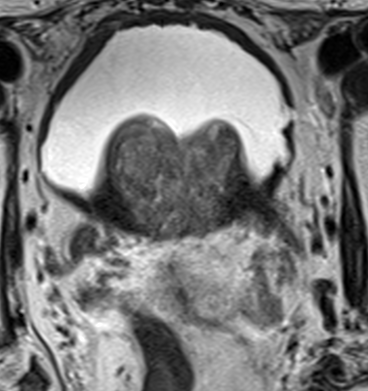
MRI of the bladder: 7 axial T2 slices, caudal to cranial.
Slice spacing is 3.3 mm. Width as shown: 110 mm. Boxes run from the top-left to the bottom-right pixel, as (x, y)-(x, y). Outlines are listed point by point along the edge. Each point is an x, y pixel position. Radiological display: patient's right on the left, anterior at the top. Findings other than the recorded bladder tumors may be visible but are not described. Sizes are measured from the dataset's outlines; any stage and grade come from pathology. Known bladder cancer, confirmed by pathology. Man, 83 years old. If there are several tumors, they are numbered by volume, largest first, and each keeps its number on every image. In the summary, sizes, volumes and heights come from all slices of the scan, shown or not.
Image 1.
This image lies below the recorded tumor.
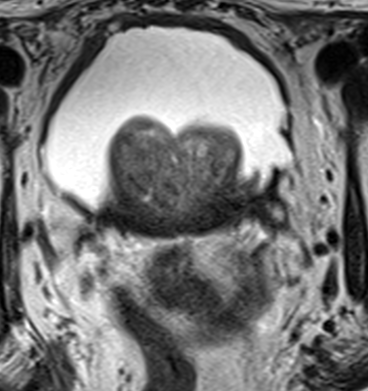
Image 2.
A tumor is seen on the patient's left; it measures 13 x 5 mm on this slice. It is larger on other slices. Position: tumor box (230, 168)-(261, 198).
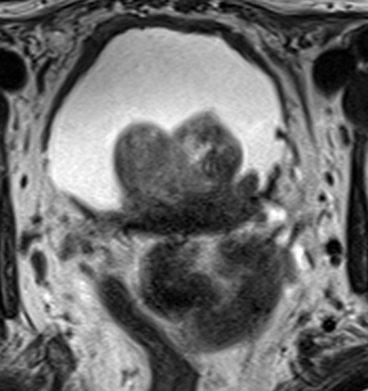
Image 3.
Three tumor areas are recorded; sizes are in this plane. Tumor (largest area) at box (237, 170)-(257, 213): 14 x 8 mm on the patient's left, largest section on another slice. Tumor (smaller area) at box (195, 211)-(200, 219): 3 x 2 mm. Tumor (smaller area) at box (203, 207)-(210, 210): 3 x 1 mm.
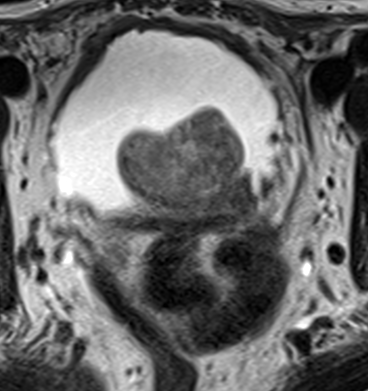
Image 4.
A tumor measures 24 x 14 mm in this plane. Position: tumor outline (250, 166) (250, 183) (254, 193) (252, 212) (241, 216) (189, 218) (193, 204) (210, 199) (233, 187).
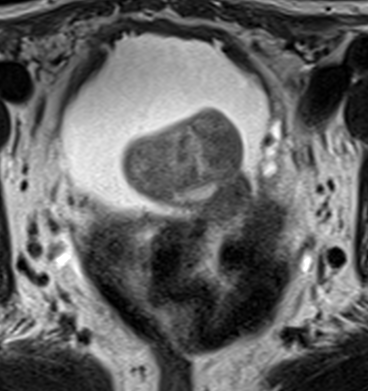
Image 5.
A tumor is seen to the patient's left of the midline; it measures 20 x 10 mm on this slice. Position: tumor box (199, 172)-(250, 223).
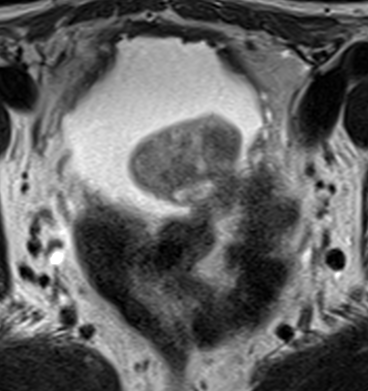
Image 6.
A tumor is seen; it measures 20 x 9 mm on this slice. Position: tumor box (188, 170)-(240, 223).
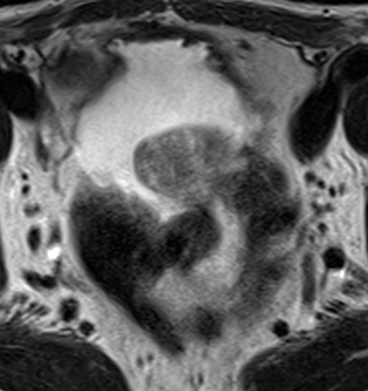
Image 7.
This image lies above the recorded tumor.
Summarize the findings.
A single bladder tumor is recorded. The tumor: 24 x 14 x 16 mm; largest cross-section at or near image 4. On pathology this was non-muscle-invasive (Ta, non-invasive papillary carcinoma) and low grade.